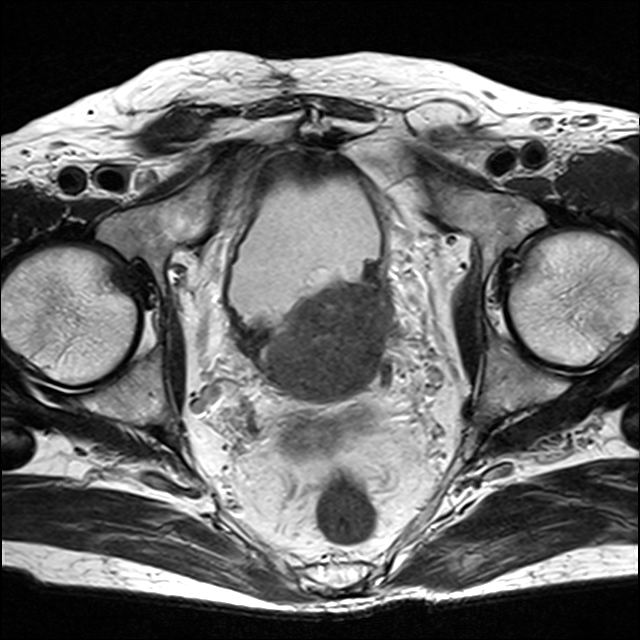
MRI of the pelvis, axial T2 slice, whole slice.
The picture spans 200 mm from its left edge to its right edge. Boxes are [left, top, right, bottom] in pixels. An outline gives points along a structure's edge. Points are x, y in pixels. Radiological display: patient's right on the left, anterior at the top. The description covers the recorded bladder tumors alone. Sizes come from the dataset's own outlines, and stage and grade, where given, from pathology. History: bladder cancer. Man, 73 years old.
A tumor is seen; it measures 48 x 36 mm on this slice.
Structures:
- Tumor: box [252, 280, 392, 404]
Recorded pathology: muscle-invasive, T3.